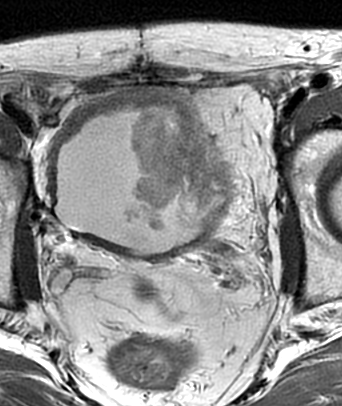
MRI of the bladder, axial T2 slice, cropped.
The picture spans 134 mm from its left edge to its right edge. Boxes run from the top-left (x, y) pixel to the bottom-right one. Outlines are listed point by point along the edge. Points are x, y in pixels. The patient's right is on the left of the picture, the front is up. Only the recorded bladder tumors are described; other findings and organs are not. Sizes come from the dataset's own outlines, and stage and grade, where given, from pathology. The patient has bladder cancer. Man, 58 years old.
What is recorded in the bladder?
There is a tumor, 50 x 42 mm on this image.
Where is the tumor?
Outline 146,109 174,112 191,127 204,159 225,186 213,206 220,202 215,216 188,222 180,211 180,194 165,206 158,228 148,220 149,209 137,219 124,218 137,196 140,165 133,137.
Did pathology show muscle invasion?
Pathology result: pT2, invading muscle; high grade.